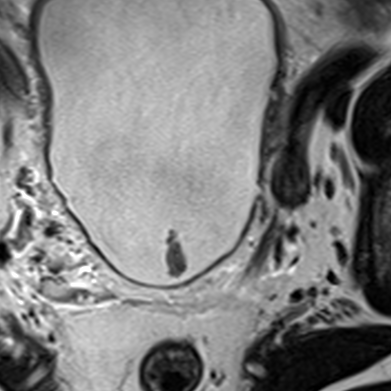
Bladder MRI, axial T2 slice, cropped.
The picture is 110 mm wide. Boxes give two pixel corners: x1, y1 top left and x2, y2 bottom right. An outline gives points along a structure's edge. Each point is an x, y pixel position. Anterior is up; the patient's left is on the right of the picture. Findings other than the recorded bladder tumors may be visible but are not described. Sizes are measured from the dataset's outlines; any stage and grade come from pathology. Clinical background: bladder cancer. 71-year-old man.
A tumor measures 1.4 x 0.6 cm in this plane. This slice lies above its largest section.
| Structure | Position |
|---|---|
| tumor | box x1=165 y1=227 x2=186 y2=277 |